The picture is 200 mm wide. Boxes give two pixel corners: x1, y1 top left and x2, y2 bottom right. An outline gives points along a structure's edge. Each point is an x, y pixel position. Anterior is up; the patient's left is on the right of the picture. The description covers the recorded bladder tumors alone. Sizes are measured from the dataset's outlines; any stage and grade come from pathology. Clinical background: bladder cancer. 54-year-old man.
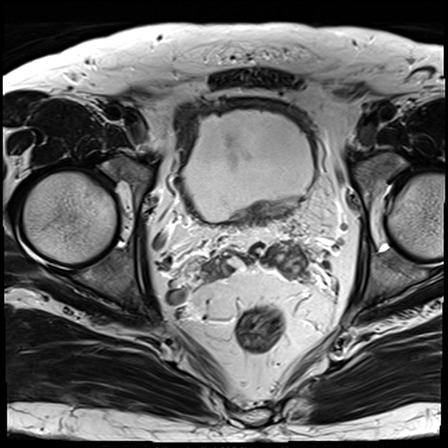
MRI of the bladder, axial T2-weighted image.
A tumor measures 19 x 12 mm in this plane. Its largest section is on another slice.
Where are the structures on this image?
The tumor lies at outline 227,135 235,135 238,142 251,153 249,161 238,154 238,170 235,175 231,174 227,163 226,153 228,149 224,142.